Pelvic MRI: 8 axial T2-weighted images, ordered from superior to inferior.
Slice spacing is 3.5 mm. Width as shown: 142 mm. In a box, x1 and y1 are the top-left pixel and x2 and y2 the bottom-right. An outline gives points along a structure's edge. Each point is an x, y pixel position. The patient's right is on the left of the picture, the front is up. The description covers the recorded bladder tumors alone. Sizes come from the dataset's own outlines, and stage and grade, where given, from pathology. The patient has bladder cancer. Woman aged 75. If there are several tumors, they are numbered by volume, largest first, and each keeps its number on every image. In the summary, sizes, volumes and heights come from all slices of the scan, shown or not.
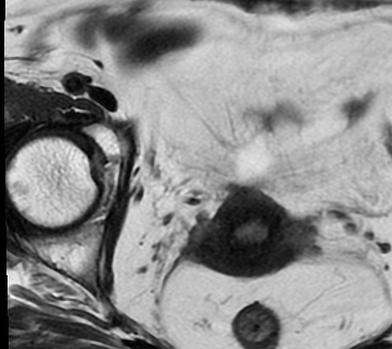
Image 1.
This image lies above the recorded tumor.
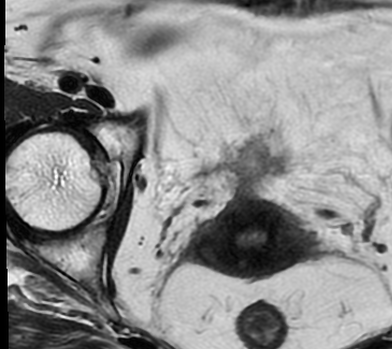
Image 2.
There is a mass, 27 x 22 mm on this image. Its largest section is on another slice. Position: mass box x1=219 y1=130 x2=292 y2=188.
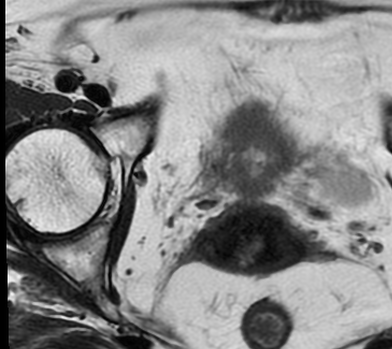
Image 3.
A mass measures 37 x 36 mm in this plane. Position: mass box x1=202 y1=98 x2=298 y2=198.
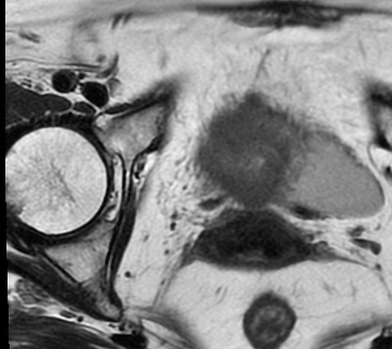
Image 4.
There is a mass, 41 x 37 mm on this image. Position: mass box x1=196 y1=97 x2=302 y2=203.
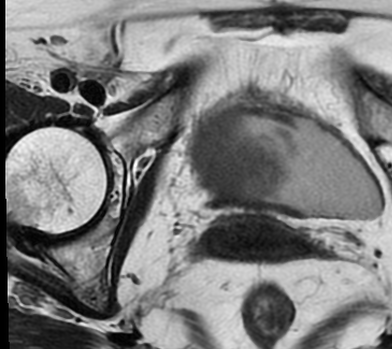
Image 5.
A mass measures 40 x 31 mm in this plane. Position: mass box x1=195 y1=102 x2=294 y2=201.
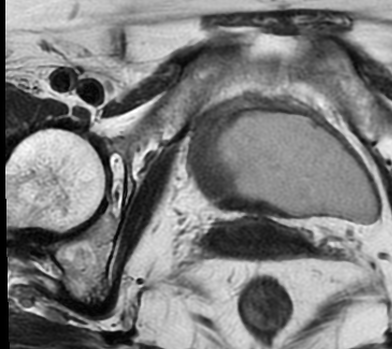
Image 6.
A mass is seen to the patient's right of the midline; it measures 36 x 20 mm on this slice. Its largest section is on another slice. Position: mass box x1=192 y1=106 x2=238 y2=203.
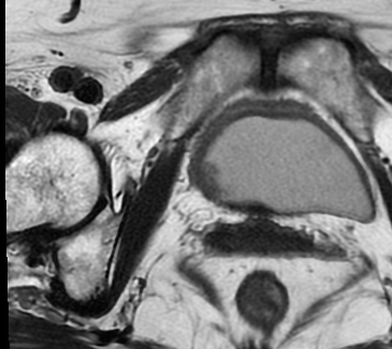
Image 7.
A mass is seen on the patient's right; it measures 16 x 9 mm on this slice. Its largest section is on another slice. Position: mass box x1=197 y1=159 x2=225 y2=196.
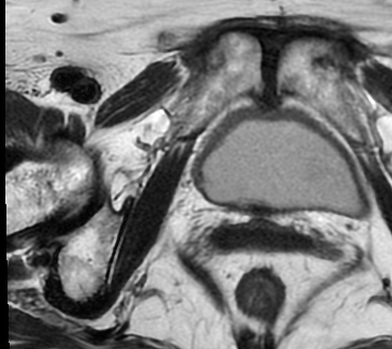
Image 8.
This image lies below the recorded tumor.
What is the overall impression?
- There is one recorded bladder tumor.
- The tumor: 41 x 37 x 21 mm, about 13 mL; largest cross-section at or near image 4.
- Recorded pathology: muscle-invasive, T3.